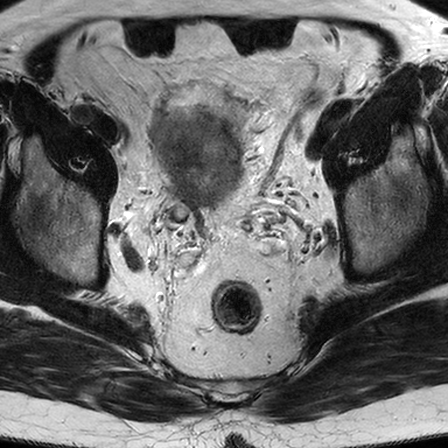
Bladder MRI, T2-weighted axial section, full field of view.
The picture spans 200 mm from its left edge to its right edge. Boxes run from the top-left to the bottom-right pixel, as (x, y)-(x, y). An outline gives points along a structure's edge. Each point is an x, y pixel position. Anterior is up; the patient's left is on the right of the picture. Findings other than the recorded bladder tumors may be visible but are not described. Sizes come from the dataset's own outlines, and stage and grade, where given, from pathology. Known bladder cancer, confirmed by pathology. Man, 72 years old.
A bladder mass is seen; it measures 49 x 41 mm on this slice.
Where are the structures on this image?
The bladder mass occupies box (149, 105)-(244, 204).
Recorded pathology: muscle-invasive, T4.